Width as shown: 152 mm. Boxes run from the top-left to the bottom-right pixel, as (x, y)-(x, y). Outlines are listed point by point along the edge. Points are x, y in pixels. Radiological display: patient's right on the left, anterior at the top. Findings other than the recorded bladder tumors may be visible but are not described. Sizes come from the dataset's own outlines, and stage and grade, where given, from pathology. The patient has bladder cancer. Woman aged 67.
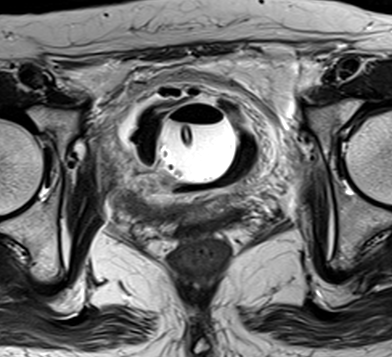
Bladder MRI, axial T2 slice, magnified view.
The tumor occupies outline (103, 166) (121, 169) (124, 172) (122, 184) (142, 195) (147, 206) (187, 203) (203, 204) (182, 221) (176, 222) (151, 224) (143, 229) (134, 229) (127, 222) (121, 224) (102, 200).
There is a tumor to the patient's right of the midline, 42 x 20 mm on this image. It is larger on other slices.